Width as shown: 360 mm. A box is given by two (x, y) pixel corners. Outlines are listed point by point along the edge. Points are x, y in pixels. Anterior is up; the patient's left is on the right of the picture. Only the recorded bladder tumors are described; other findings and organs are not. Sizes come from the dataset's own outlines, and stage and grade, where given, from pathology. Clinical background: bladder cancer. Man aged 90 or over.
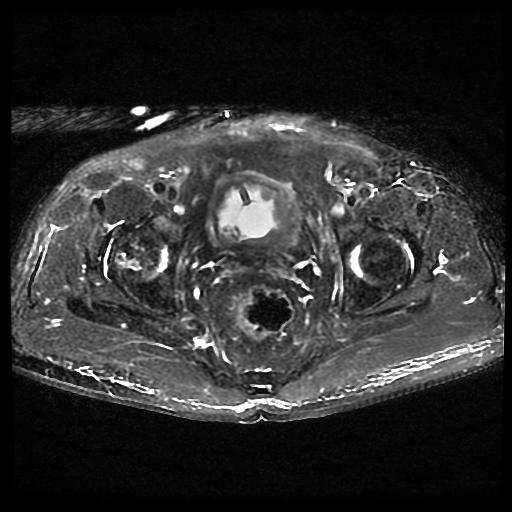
MRI of the pelvis, axial T2-weighted image.
[{"name": "mass", "at": "outline (280, 182) (292, 183) (293, 189) (299, 193) (294, 202) (300, 217) (300, 232) (296, 244) (268, 251) (281, 235) (281, 229) (275, 228) (281, 220) (273, 212) (276, 198) (263, 201) (261, 194) (265, 184) (279, 194) (275, 184)"}]
A mass is seen to the patient's left of the midline; it measures 51 x 35 mm on this slice.
On pathology this was muscle-invasive (T3, invading perivesical tissue) and high grade.